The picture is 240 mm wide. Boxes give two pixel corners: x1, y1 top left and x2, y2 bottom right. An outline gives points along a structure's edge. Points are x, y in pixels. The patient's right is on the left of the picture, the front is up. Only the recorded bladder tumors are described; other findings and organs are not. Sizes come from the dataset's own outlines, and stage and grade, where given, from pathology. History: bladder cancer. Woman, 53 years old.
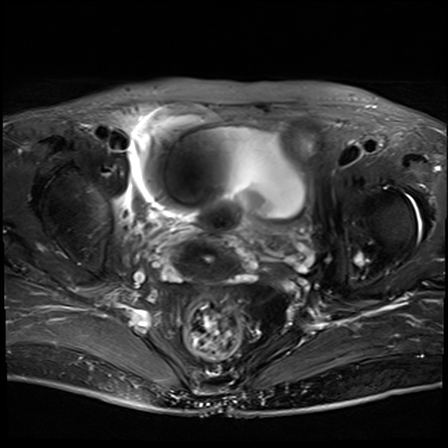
MRI of the pelvis, axial T2-weighted image.
Findings: There is a mass on the patient's left, 24 x 15 mm on this image. It is larger on other slices.
On this image:
- Mass: outline 240,189 254,189 272,203 272,214 269,220 262,220 244,213 234,199 235,192